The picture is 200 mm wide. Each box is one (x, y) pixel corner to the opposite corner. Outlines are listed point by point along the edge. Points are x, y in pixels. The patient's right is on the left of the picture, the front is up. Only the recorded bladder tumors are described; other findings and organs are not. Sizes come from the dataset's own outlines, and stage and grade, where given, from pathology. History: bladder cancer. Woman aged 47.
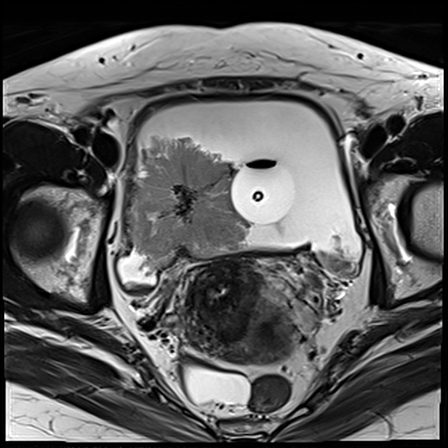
Pelvic MRI, axial T2-weighted image, whole slice.
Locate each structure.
Tumor area 1: outline 149,135 193,137 240,165 231,182 231,200 251,226 245,245 217,256 192,255 189,245 177,245 151,279 143,277 130,234 130,206.
Tumor area 2 occupies outline 333,231 338,233 345,249 357,251 356,272 353,276 340,276 331,272 318,255 318,248 329,245 329,237.
Two tumor areas are recorded; sizes are in this plane. Area 1: 67 x 58 mm mainly on the patient's right. Area 2: 22 x 17 mm to the patient's left of the midline.
On pathology this was non-muscle-invasive (Ta, non-invasive papillary carcinoma) and low grade.